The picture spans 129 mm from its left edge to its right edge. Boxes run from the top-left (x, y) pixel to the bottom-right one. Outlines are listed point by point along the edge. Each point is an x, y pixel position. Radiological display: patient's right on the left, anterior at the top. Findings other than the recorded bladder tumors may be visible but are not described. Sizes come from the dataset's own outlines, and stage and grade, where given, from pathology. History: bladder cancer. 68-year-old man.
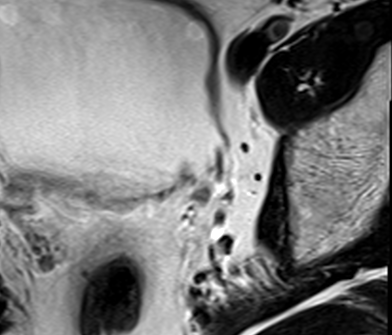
MRI of the pelvis, axial T2-weighted image, close-up.
A bladder mass is seen to the patient's left of the midline; it measures 14 x 4 mm on this slice.
Bladder mass: box (201, 68) to (212, 111).
Pathology: non-muscle-invasive bladder cancer, pT1, high grade.